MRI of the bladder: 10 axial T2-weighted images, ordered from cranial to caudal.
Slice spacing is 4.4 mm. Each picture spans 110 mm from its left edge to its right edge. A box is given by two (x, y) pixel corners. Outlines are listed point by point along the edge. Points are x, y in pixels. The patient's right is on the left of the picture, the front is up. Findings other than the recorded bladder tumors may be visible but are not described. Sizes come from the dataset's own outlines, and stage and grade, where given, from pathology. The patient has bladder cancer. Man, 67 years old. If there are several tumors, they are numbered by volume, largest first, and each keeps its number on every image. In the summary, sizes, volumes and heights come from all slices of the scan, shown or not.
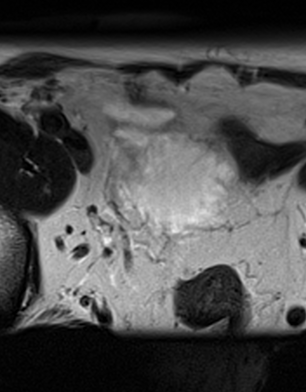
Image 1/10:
The slice passes just above the recorded tumor.
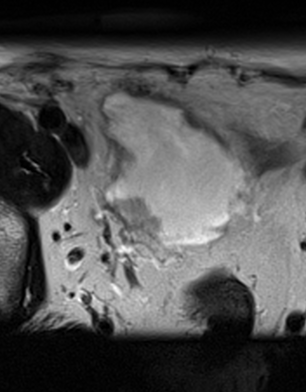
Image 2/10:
A bladder tumor is seen on the patient's right; it measures 22 x 11 mm on this slice. This slice lies above its largest section. Position: bladder tumor box (113, 195)-(161, 237).
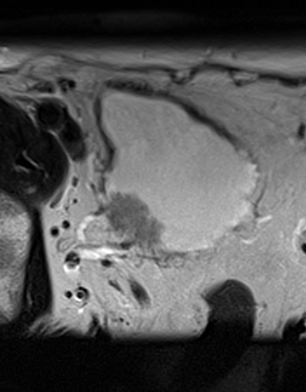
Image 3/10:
A bladder tumor to the patient's right of the midline measures 26 x 14 mm in this plane. Its largest section is on another slice. Position: bladder tumor box (108, 190)-(164, 246).
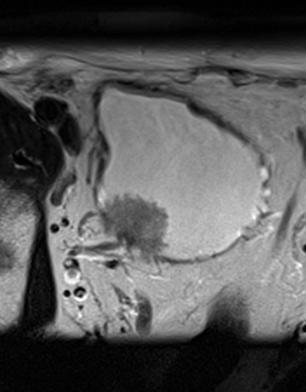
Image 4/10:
There is a bladder tumor on the patient's right, 27 x 19 mm on this image. Position: bladder tumor box (103, 191)-(169, 253).
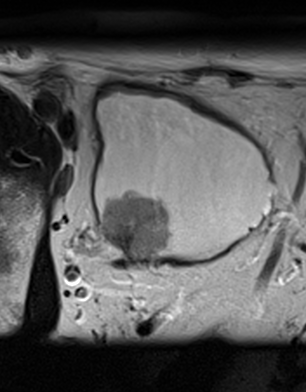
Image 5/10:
A bladder tumor is seen on the patient's right; it measures 28 x 24 mm on this slice. Position: bladder tumor box (101, 191)-(169, 260).
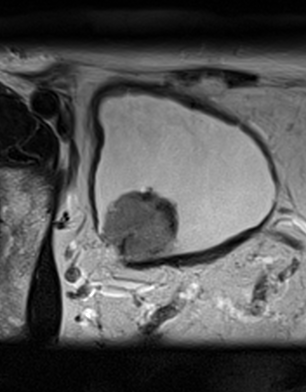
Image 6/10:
A bladder tumor is seen on the patient's right; it measures 29 x 27 mm on this slice. Position: bladder tumor box (101, 188)-(180, 260).
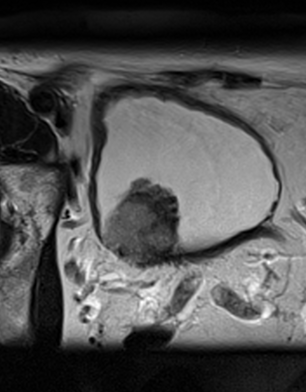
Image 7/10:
A bladder tumor on the patient's right measures 33 x 29 mm in this plane. Position: bladder tumor box (104, 174)-(176, 263).
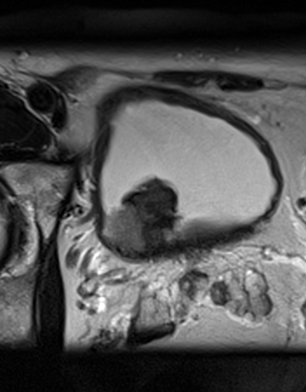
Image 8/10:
There is a bladder tumor to the patient's right of the midline, 32 x 25 mm on this image. Position: bladder tumor box (103, 176)-(183, 251).
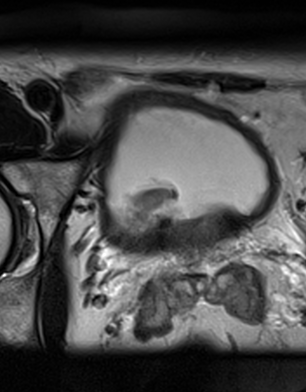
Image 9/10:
There is a bladder tumor on the patient's right, 27 x 16 mm on this image. Its largest section is on another slice. Position: bladder tumor box (106, 184)-(176, 234).
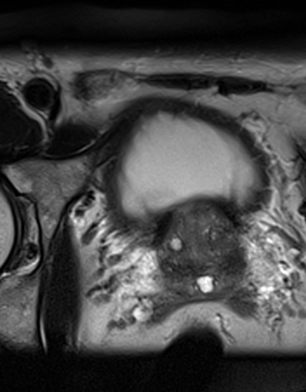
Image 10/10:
The slice passes just below the recorded tumor.
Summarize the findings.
A single bladder tumor is recorded. The tumor: 33 x 29 x 35 mm to the patient's right of the midline, about 14 mL; largest cross-section at or near image 7. Pathology result: pTa, non-invasive papillary carcinoma; low grade.